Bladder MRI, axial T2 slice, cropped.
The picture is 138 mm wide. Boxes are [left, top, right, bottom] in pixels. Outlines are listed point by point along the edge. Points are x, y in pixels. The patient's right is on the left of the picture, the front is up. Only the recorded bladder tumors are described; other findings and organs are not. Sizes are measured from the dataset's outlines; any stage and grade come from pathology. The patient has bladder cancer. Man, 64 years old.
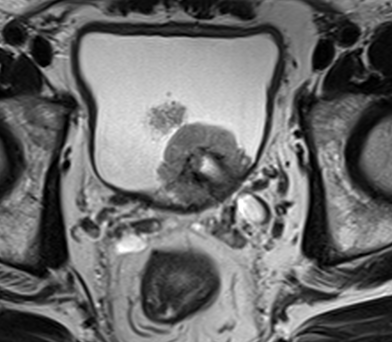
There are two recorded tumor areas on this image, sized in this plane. Area 1: 4.3 x 3.6 cm. Area 2: 3 x 2 mm.
Tumor area 1: box [138, 99, 251, 206].
Tumor area 2: box [165, 90, 171, 96].
Recorded pathology: non-muscle-invasive, Ta.